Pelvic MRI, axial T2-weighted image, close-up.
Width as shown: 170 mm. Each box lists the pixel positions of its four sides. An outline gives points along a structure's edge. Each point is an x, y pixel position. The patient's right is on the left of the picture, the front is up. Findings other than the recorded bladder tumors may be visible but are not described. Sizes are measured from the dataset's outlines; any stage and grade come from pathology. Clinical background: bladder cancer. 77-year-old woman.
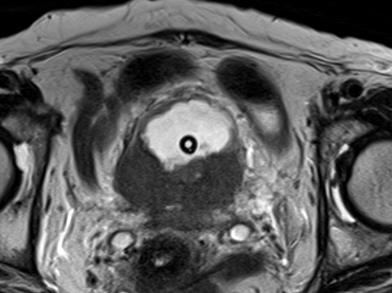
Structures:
- Mass: box left=114, top=124, right=247, bottom=231
A mass is seen; it measures 61 x 55 mm on this slice.
Recorded pathology: muscle-invasive, T4.